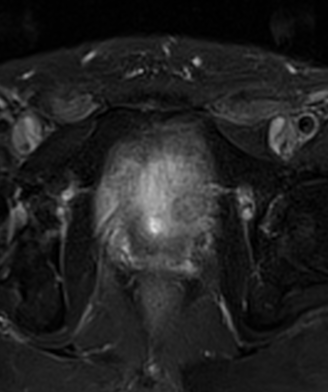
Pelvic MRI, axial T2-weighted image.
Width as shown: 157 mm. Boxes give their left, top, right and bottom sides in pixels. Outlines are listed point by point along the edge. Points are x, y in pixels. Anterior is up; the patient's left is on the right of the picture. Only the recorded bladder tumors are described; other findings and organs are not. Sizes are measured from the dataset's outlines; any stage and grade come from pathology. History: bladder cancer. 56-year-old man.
There is a bladder mass, 35 x 22 mm on this image. It is larger on other slices.
The bladder mass is seen at outline (191, 181) (201, 181) (206, 189) (204, 213) (189, 238) (181, 243) (164, 241) (157, 231) (162, 226) (157, 211) (166, 196).